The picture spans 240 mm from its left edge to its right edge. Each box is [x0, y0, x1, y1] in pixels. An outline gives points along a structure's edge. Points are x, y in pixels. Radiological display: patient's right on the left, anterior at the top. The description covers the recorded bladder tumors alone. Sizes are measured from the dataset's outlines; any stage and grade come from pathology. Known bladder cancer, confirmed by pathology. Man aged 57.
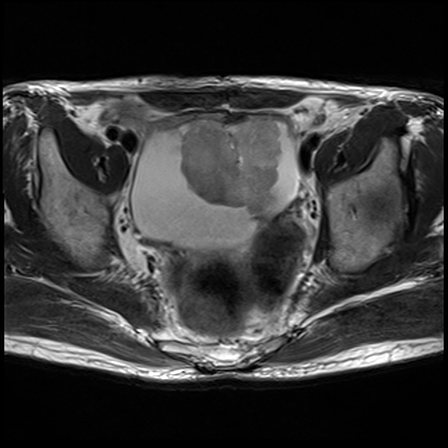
MRI of the pelvis, T2-weighted axial section, full field of view.
The tumor is seen at outline 249,116 273,118 280,128 279,179 270,186 276,202 263,213 200,200 185,185 181,168 178,123 191,118 241,122.
A tumor is seen; it measures 68 x 60 mm on this slice.
On pathology this was muscle-invasive (T2, invading muscle) and low grade.